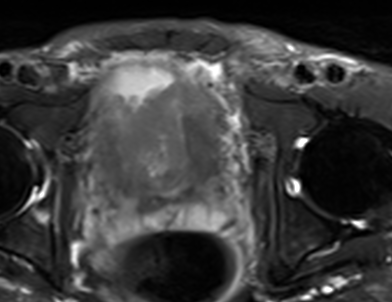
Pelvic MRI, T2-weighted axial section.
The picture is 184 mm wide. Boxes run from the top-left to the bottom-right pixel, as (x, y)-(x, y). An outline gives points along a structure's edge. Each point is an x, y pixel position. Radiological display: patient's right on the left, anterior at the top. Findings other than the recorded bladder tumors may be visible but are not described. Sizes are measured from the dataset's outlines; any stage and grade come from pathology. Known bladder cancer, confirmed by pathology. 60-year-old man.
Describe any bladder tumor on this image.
A bladder mass measures 7.2 x 6.9 cm in this plane.
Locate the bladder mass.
Box (95, 67)-(229, 204).
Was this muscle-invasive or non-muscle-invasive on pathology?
Pathology: muscle-invasive bladder cancer, pT4, high grade.